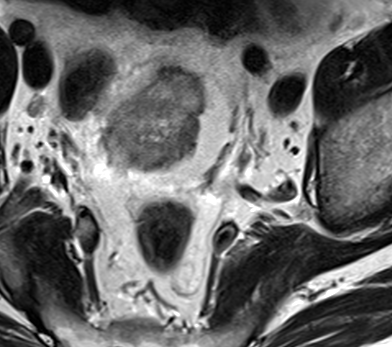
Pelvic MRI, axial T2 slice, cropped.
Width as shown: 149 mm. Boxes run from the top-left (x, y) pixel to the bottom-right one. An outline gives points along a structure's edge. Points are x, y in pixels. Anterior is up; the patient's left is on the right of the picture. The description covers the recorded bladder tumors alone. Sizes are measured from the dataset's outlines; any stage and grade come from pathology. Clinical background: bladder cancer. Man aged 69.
The mass occupies outline 164,66 189,68 207,87 207,107 195,130 195,148 177,161 138,174 117,172 102,151 99,118 113,112.
A mass is seen; it measures 4.9 x 3.7 cm on this slice.
Recorded pathology: muscle-invasive, T2.